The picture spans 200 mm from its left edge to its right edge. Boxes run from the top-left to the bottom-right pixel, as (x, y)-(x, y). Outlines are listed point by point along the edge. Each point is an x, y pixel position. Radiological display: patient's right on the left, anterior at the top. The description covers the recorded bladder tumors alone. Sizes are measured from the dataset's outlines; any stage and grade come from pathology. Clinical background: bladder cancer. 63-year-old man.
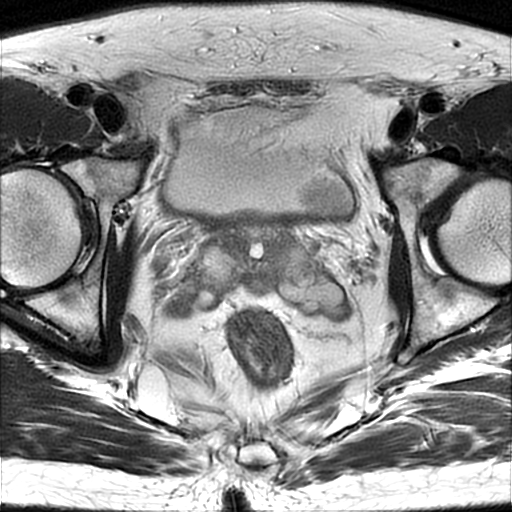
Bladder MRI, T2-weighted axial section, whole slice.
A bladder mass is seen on the patient's left; it measures 23 x 18 mm on this slice.
Structures:
- Bladder mass: outline (318, 171) (333, 174) (348, 188) (352, 204) (345, 215) (321, 217) (307, 211) (299, 201) (296, 190)
Pathology recorded a high-grade, non-muscle-invasive tumor (pTa).